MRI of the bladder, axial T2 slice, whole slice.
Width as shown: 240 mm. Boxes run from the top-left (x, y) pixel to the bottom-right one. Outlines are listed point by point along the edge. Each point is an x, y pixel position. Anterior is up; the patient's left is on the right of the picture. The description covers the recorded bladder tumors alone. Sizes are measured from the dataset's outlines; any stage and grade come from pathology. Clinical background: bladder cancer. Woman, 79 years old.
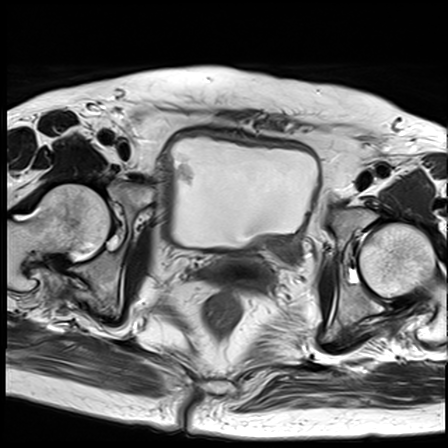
Findings: A bladder tumor on the patient's right measures 13 x 11 mm in this plane. It is larger on other slices.
Positions:
- Bladder tumor: outline 181,164 188,164 195,174 191,185 175,179 175,170